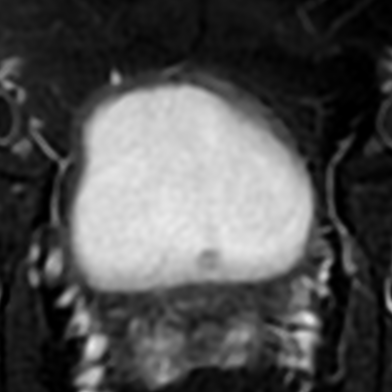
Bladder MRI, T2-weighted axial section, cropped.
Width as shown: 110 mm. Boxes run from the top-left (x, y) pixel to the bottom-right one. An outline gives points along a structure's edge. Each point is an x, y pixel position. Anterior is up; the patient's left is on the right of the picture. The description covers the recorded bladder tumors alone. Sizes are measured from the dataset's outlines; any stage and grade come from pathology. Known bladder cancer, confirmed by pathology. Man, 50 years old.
Findings: A bladder mass is seen; it measures 9 x 8 mm on this slice.
Structures:
- Bladder mass: box (195, 248) to (222, 275)
Recorded pathology: non-muscle-invasive, Ta.